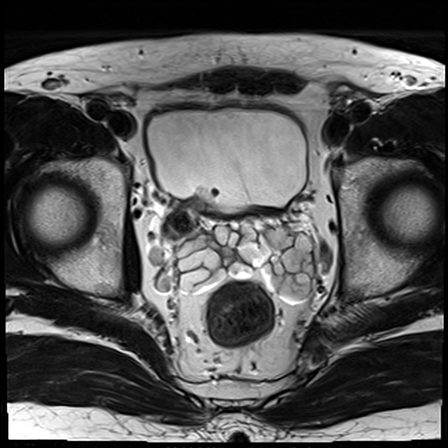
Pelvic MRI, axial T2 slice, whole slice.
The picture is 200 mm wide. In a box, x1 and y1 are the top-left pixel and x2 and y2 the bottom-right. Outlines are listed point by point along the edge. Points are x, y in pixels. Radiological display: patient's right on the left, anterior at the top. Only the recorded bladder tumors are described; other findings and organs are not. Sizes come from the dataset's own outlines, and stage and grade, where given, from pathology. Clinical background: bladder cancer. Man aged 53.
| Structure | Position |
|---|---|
| bladder tumor | box x1=196 y1=183 x2=219 y2=210 |
There is a bladder tumor, 15 x 10 mm on this image.
Pathology: muscle-invasive bladder cancer, pT2, high grade.